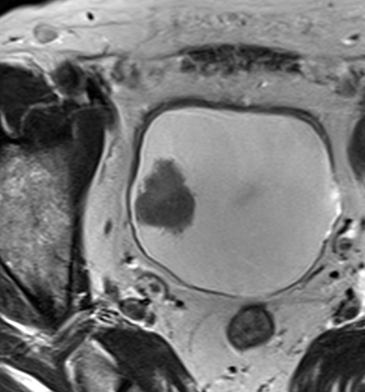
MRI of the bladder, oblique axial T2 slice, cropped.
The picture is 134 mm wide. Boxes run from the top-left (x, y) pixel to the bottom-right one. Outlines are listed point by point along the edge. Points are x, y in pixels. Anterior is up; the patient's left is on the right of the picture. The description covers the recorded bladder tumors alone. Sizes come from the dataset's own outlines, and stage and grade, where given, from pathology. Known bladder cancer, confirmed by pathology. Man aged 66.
A tumor is seen on the patient's right; it measures 29 x 24 mm on this slice.
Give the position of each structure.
Tumor: outline 163,158 176,163 193,193 193,217 184,232 137,221 131,206 152,163.
Pathology recorded a low-grade, non-muscle-invasive tumor (pTa).